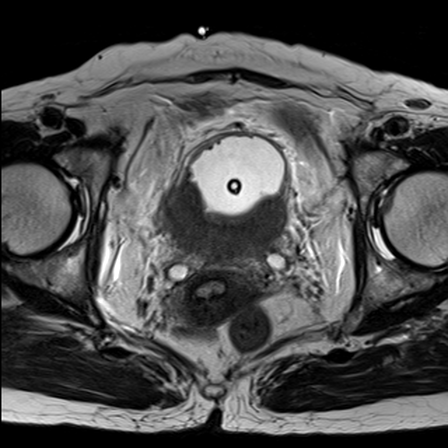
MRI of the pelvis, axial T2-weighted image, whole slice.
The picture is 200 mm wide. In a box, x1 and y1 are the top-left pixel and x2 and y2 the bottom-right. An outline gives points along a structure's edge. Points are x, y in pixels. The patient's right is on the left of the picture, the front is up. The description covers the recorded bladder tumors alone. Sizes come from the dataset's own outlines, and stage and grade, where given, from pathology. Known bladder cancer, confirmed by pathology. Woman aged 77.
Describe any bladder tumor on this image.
A tumor is seen; it measures 63 x 51 mm on this slice.
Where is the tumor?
Box x1=151 y1=167 x2=289 y2=268.
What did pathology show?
Recorded pathology: muscle-invasive, T4.